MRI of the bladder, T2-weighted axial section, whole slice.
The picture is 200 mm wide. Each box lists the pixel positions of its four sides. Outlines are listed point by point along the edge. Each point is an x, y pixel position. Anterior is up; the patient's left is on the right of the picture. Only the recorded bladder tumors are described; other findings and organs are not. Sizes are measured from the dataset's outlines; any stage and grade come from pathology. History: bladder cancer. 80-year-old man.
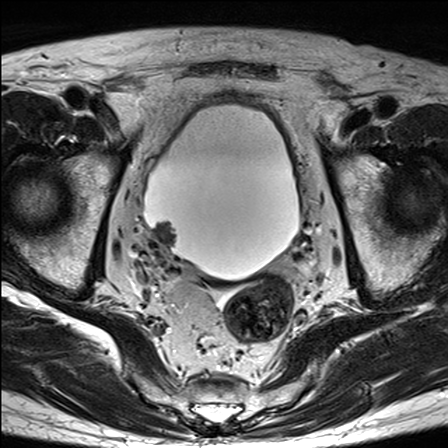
A bladder mass is seen to the patient's right of the midline; it measures 14 x 11 mm on this slice.
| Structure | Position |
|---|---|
| bladder mass | box left=153, top=218, right=175, bottom=248 |
Pathology recorded a low-grade, muscle-invasive tumor (pT2).